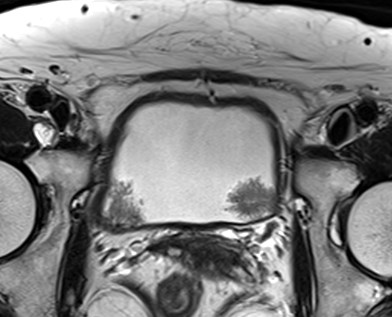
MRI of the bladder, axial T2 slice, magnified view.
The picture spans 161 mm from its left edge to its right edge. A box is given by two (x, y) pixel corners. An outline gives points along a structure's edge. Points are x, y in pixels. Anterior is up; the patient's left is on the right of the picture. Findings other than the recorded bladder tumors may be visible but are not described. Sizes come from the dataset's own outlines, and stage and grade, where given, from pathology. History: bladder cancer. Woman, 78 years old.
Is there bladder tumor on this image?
Two tumor areas are recorded; sizes are in this plane. Area 1: 2.3 x 1.8 cm to the patient's left of the midline. Area 2: 2.3 x 2.0 cm on the patient's right.
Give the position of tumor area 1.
Outline (257, 175) (260, 175) (260, 181) (266, 189) (271, 186) (277, 193) (276, 207) (273, 212) (265, 210) (259, 218) (251, 219) (248, 215) (245, 219) (236, 218) (239, 215) (238, 212) (224, 209) (236, 204) (225, 201) (227, 195) (238, 181) (242, 183) (251, 177) (253, 180).
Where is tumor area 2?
Outline (113, 180) (122, 181) (125, 184) (131, 180) (131, 193) (125, 193) (122, 196) (123, 198) (133, 196) (134, 203) (140, 196) (142, 198) (143, 204) (137, 204) (146, 218) (139, 227) (117, 228) (101, 221) (105, 216) (104, 212) (113, 200) (107, 196).
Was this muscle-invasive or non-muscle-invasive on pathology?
Pathology, the same for each: non-muscle-invasive, pTa, low grade.